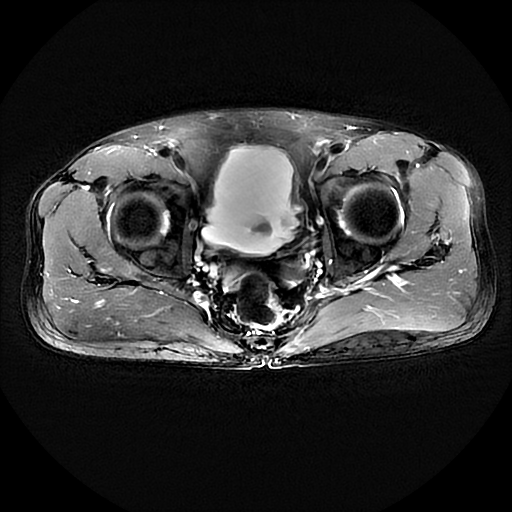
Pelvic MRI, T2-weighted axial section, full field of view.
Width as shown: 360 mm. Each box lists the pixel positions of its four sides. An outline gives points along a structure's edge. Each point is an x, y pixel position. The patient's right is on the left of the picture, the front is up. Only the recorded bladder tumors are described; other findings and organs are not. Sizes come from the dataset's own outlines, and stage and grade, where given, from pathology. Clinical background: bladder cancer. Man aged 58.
A mass is seen; it measures 1.8 x 1.4 cm on this slice.
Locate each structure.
Mass: outline (263, 218) (266, 218) (269, 221) (271, 228) (274, 232) (269, 236) (265, 237) (263, 237) (263, 234) (260, 231) (254, 232) (252, 234) (249, 233) (253, 226) (264, 222).
Pathology recorded a high-grade, muscle-invasive tumor (pT2).